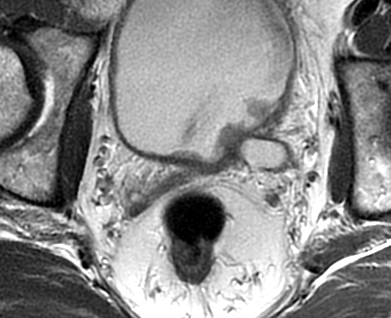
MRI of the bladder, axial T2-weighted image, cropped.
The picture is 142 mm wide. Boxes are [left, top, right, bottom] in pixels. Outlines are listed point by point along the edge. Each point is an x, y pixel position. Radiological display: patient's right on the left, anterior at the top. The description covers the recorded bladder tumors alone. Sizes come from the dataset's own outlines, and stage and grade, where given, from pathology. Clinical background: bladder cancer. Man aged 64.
There are two recorded tumor areas on this image, sized in this plane. Area 1: 32 x 13 mm. Area 2: 13 x 10 mm on the patient's left.
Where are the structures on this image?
Tumor area 1 lies at outline 226,121 229,123 242,121 244,128 251,128 239,143 220,158 210,162 194,159 186,155 169,154 170,151 190,151 209,156 219,138 219,128.
Tumor area 2 lies at box [244, 98, 279, 119].
Pathology result: pT2, invading muscle; high grade.